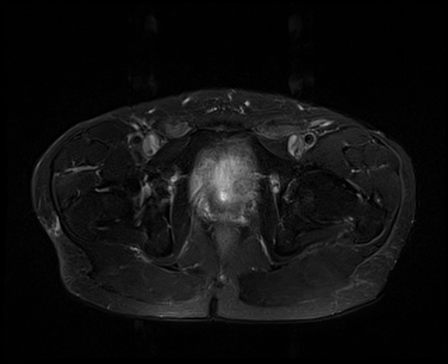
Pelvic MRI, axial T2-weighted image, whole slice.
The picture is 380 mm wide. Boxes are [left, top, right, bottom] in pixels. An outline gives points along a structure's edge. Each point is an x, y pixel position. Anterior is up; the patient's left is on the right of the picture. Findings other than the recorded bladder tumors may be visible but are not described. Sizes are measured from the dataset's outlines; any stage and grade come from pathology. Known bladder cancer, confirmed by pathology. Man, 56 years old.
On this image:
- Bladder mass: outline 244,171 249,171 252,175 251,189 242,203 238,206 228,205 224,199 227,196 224,188 230,179
There is a bladder mass, 3.5 x 2.2 cm on this image. This slice lies below its largest section.